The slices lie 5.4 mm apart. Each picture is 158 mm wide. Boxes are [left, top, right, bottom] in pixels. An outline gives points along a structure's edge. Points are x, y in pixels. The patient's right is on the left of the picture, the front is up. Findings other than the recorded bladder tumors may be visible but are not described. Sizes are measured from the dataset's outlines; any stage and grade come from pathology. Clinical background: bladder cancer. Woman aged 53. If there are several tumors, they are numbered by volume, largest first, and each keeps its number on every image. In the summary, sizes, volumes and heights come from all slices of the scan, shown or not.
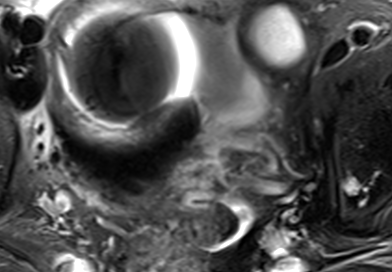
Pelvic MRI: 7 axial T2-weighted images, ordered from superior to inferior.
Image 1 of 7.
The slice passes just above the recorded tumor.
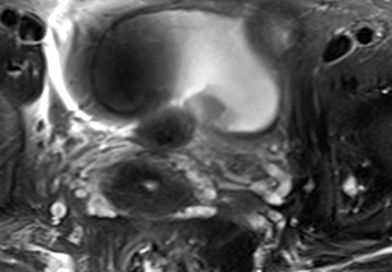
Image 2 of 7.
A mass to the patient's left of the midline measures 24 x 15 mm in this plane. This slice lies above its largest section. Position: mass box [184, 93, 235, 135].
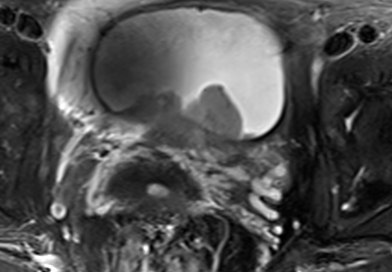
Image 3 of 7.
A mass is seen; it measures 47 x 29 mm on this slice. Position: mass box [126, 84, 239, 148].
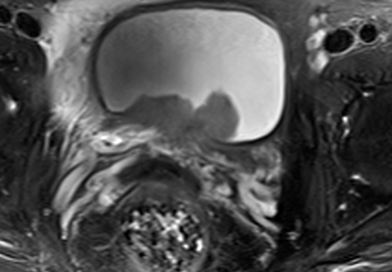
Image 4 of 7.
There is a mass, 55 x 22 mm on this image. Position: mass box [104, 89, 239, 142].
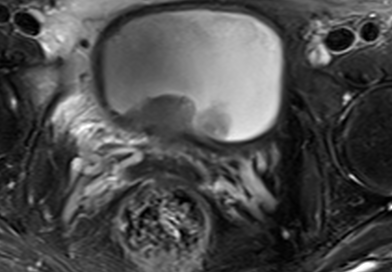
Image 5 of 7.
A mass is seen; it measures 44 x 20 mm on this slice. Position: mass box [123, 93, 231, 136].
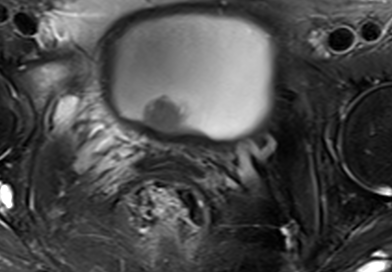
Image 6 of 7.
A mass is seen; it measures 28 x 17 mm on this slice. Its largest section is on another slice. Position: mass box [143, 93, 203, 140].
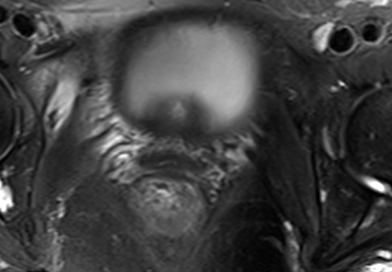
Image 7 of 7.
This image lies below the recorded tumor.
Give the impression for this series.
There is one recorded bladder tumor. The tumor: 55 x 22 x 27 mm, about 14 mL; largest cross-section at or near image 4. Recorded pathology: muscle-invasive, T2.